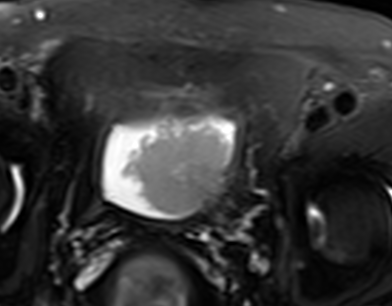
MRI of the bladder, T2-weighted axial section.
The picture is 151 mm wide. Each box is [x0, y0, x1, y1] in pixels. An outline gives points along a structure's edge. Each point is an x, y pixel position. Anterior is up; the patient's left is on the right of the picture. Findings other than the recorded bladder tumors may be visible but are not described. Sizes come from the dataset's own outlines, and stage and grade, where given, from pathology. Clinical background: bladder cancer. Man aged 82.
Findings: A tumor measures 4.5 x 4.0 cm in this plane.
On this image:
- Tumor: box [119, 116, 232, 218]
Recorded pathology: muscle-invasive, T2.